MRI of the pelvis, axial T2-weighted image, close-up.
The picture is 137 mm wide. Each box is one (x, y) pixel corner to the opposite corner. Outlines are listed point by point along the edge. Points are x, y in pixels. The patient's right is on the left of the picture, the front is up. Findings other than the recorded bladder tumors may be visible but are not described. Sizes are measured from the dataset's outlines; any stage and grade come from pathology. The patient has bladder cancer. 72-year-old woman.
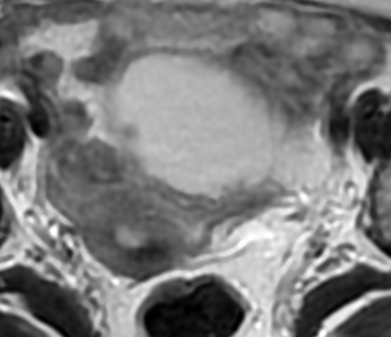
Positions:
- Tumor: box (122, 126) to (139, 141)
A tumor is seen to the patient's right of the midline; it measures 8 x 5 mm on this slice. It is larger on other slices.